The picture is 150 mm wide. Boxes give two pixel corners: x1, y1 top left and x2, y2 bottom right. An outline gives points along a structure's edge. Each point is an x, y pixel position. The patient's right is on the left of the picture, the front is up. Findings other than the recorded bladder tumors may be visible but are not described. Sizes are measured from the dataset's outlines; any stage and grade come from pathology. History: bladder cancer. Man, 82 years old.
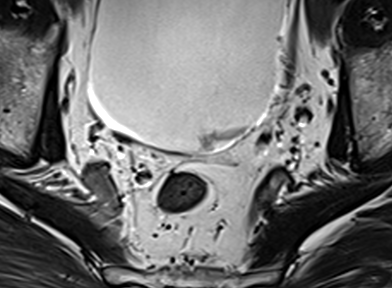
MRI of the bladder, axial T2-weighted image, close-up.
A bladder tumor is seen; it measures 2.2 x 0.9 cm on this slice. This slice lies above its largest section.
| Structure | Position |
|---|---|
| bladder tumor | outline 244,125 247,127 245,131 228,144 216,149 196,151 199,144 196,139 197,134 208,134 213,129 |